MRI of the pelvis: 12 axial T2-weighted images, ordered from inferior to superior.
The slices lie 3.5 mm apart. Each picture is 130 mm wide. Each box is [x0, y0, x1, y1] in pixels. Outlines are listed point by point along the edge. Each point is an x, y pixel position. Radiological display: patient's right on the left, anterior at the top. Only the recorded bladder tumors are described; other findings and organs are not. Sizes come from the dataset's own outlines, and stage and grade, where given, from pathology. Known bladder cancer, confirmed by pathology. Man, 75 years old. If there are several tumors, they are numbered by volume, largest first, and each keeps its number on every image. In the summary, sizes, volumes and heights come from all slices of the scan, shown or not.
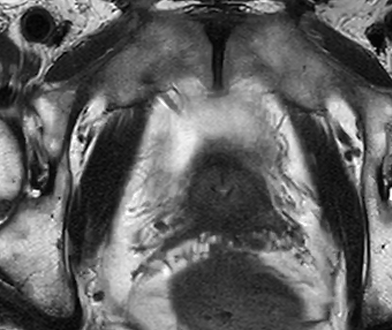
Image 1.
This image lies below the recorded tumor.
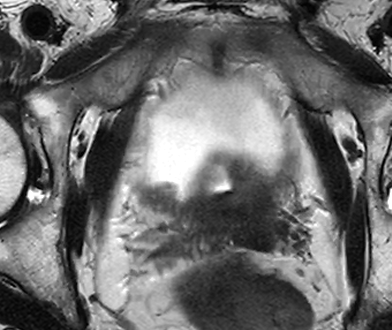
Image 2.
There is a tumor, 11 x 6 mm on this image. It is larger on other slices. Position: tumor box [145, 182, 177, 201].
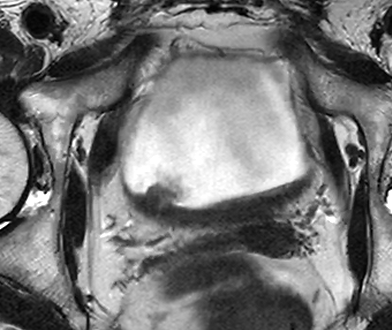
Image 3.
A tumor measures 14 x 8 mm in this plane. It is larger on other slices. Position: tumor box [143, 183, 183, 204].
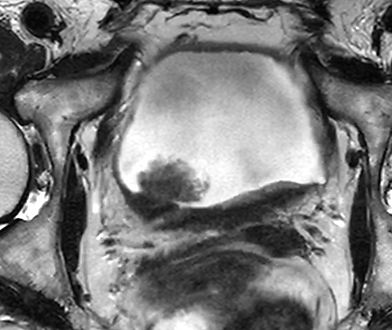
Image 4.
There is a tumor, 24 x 15 mm on this image. Its largest section is on another slice. Position: tumor box [137, 154, 205, 202].
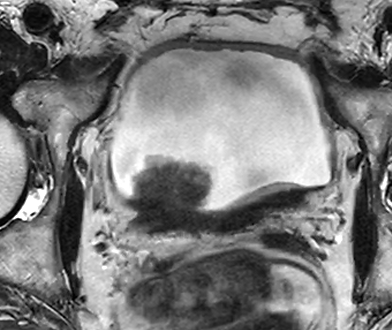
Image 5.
A tumor is seen; it measures 28 x 21 mm on this slice. Position: tumor box [129, 156, 210, 209].
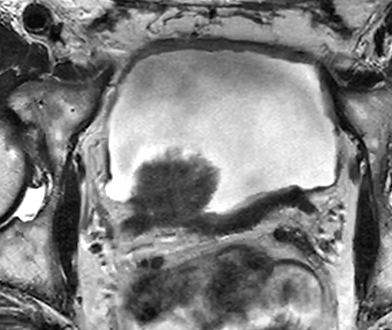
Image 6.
A tumor is seen; it measures 33 x 24 mm on this slice. Position: tumor box [126, 148, 219, 215].
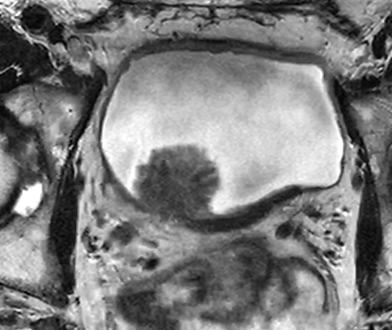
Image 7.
A tumor is seen; it measures 30 x 26 mm on this slice. Position: tumor box [133, 144, 219, 215].
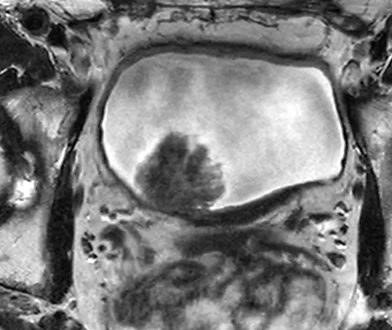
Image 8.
A tumor is seen; it measures 31 x 27 mm on this slice. Position: tumor box [134, 129, 223, 212].
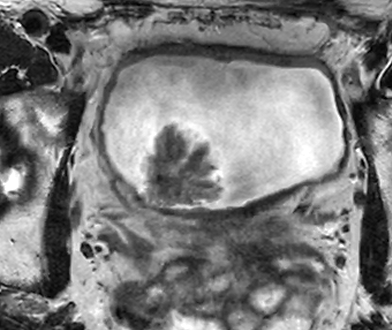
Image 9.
A tumor measures 30 x 29 mm in this plane. Position: tumor box [138, 120, 224, 203].
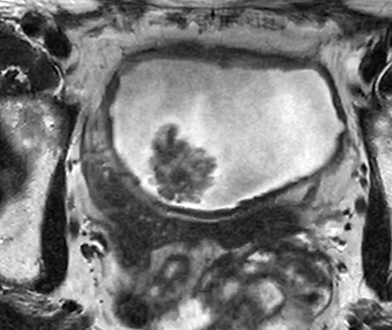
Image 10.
A tumor measures 28 x 23 mm in this plane. Position: tumor box [148, 122, 217, 201].
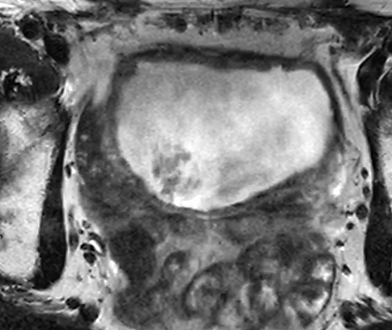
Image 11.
A tumor measures 18 x 14 mm in this plane. It is larger on other slices. Position: tumor box [151, 146, 189, 196].
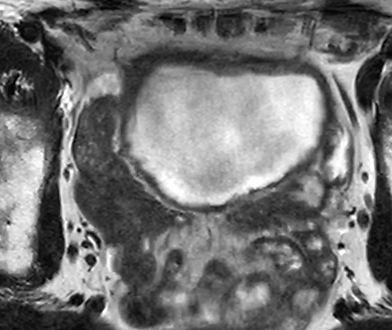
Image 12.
The slice passes just above the recorded tumor.
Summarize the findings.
There is one recorded bladder tumor. The tumor: 31 x 27 x 34 mm, about 12 mL; largest cross-section at or near image 8. Pathology recorded a high-grade, muscle-invasive tumor (pT3).